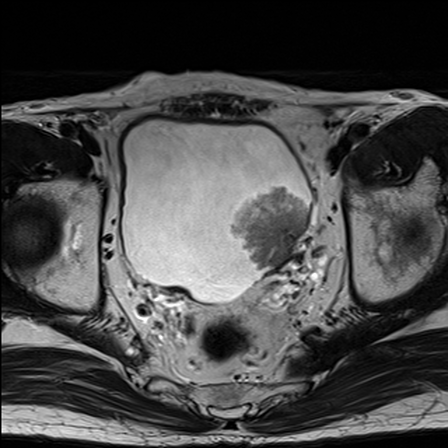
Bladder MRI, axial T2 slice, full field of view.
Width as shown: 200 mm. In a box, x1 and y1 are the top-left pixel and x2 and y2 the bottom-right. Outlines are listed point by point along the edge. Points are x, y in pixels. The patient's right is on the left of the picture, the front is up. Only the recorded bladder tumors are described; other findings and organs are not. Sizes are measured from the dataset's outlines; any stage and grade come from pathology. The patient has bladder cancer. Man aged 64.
There is a bladder mass on the patient's left, 40 x 32 mm on this image.
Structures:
- Bladder mass: box x1=230 y1=186 x2=306 y2=271
On pathology this was non-muscle-invasive (Ta, non-invasive papillary carcinoma) and low grade.